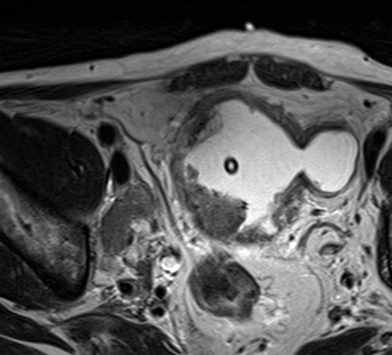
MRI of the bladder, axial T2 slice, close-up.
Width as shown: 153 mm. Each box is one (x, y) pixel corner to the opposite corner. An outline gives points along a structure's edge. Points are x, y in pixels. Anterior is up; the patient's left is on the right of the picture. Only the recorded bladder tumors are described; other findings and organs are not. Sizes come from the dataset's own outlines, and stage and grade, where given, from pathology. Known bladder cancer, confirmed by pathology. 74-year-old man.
A mass measures 33 x 22 mm in this plane.
[{"name": "mass", "at": "outline 189,163 195,168 197,179 202,184 224,197 238,198 246,203 248,211 238,219 229,235 219,235 210,229 198,227 187,205 182,186"}]
Pathology: non-muscle-invasive bladder cancer, pT1, high grade.